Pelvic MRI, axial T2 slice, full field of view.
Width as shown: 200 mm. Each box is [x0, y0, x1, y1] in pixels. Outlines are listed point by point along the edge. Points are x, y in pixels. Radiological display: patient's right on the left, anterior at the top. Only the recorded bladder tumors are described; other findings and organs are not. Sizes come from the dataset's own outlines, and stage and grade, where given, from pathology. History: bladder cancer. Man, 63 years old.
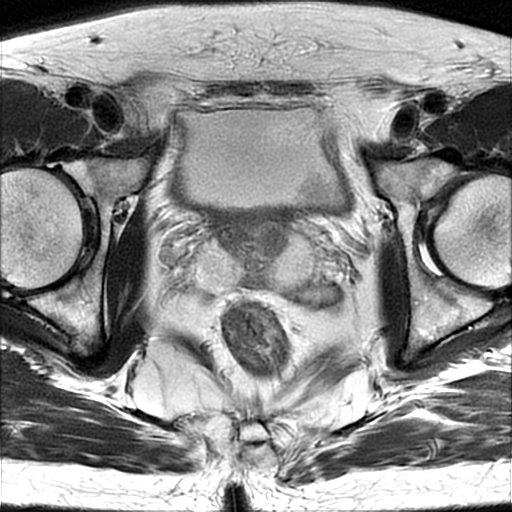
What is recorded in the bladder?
A tumor on the patient's left measures 22 x 15 mm in this plane.
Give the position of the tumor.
Outline 308,170 318,170 331,180 335,180 340,186 347,203 346,206 300,206 294,204 291,201 293,192 300,178.
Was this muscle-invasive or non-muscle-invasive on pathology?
On pathology this was non-muscle-invasive (Ta, non-invasive papillary carcinoma) and high grade.